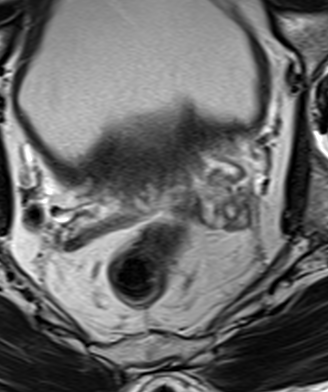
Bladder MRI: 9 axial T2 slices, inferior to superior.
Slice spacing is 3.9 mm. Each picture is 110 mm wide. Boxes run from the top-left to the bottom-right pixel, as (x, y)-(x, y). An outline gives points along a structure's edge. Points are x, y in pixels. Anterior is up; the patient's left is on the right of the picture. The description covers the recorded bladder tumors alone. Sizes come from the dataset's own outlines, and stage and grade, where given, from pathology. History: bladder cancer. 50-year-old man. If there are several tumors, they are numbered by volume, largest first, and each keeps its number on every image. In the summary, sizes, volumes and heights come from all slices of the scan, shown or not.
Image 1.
This image lies below the recorded tumor.
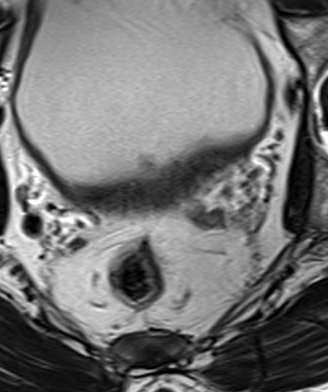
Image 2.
A bladder mass measures 10 x 8 mm in this plane. Its largest section is on another slice. Position: bladder mass box (134, 153)-(160, 173).
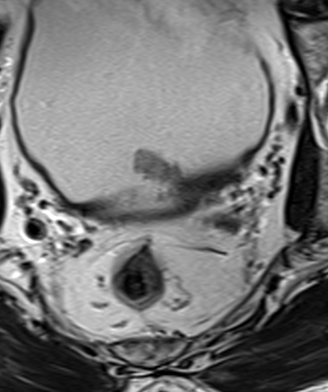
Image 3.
A bladder mass measures 26 x 15 mm in this plane. Position: bladder mass box (133, 147)-(202, 204).
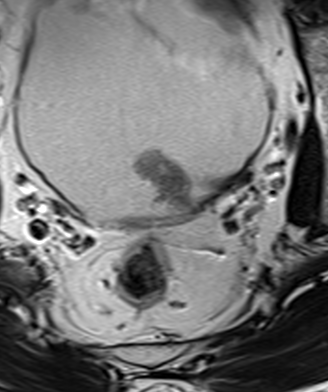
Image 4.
A bladder mass is seen; it measures 28 x 15 mm on this slice. Position: bladder mass box (133, 147)-(195, 216).
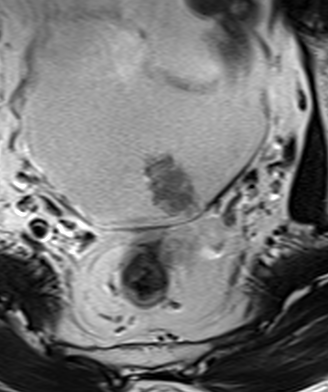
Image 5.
A bladder mass is seen; it measures 26 x 17 mm on this slice. Position: bladder mass box (138, 153)-(201, 217).
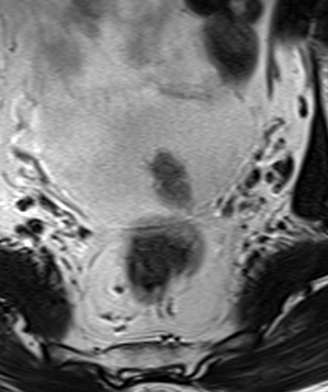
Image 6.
A bladder mass is seen; it measures 24 x 14 mm on this slice. Position: bladder mass box (140, 149)-(193, 214).
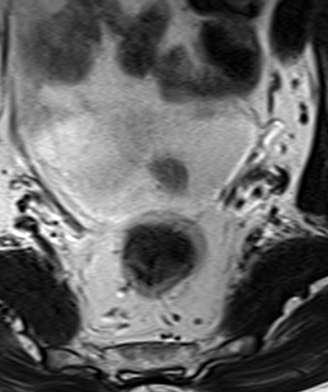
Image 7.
A bladder mass is seen; it measures 20 x 14 mm on this slice. Position: bladder mass box (146, 153)-(191, 197).
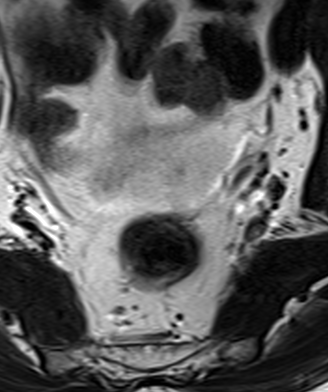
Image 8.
There is a bladder mass, 3 x 2 mm on this image. Its largest section is on another slice. Position: bladder mass box (174, 168)-(182, 174).
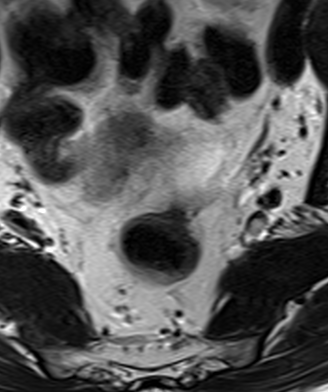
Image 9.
This image lies above the recorded tumor.
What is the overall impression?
There is one recorded bladder tumor. The tumor: 26 x 17 x 27 mm, about 5 mL; largest cross-section at or near image 5. Pathology: non-muscle-invasive bladder cancer, pTa, low grade.